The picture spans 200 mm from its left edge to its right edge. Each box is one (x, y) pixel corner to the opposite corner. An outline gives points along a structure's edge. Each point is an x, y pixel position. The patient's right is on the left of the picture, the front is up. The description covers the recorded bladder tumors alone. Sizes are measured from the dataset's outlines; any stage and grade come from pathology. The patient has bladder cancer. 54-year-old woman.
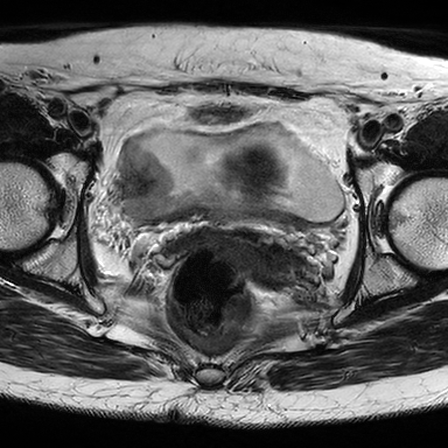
Pelvic MRI, axial T2-weighted image, full field of view.
A mass on the patient's right measures 40 x 30 mm in this plane.
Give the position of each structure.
Mass: outline 131,139 147,147 158,156 172,182 168,191 170,196 190,190 194,193 194,198 168,215 163,214 155,218 139,218 128,214 125,210 127,200 145,195 153,189 153,181 149,177 137,174 121,159 120,148.
On pathology this was muscle-invasive (T2, invading muscle) and high grade.